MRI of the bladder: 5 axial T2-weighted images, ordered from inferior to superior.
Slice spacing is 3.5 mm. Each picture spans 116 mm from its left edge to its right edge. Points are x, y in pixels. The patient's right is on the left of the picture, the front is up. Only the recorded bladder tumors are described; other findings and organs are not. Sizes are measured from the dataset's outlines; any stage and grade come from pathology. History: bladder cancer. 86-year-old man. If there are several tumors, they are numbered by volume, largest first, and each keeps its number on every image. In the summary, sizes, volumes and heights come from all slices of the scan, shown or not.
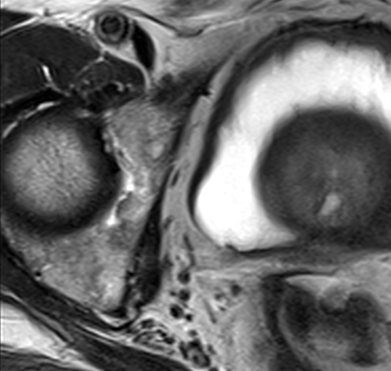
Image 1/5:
The slice passes just below the recorded tumor.
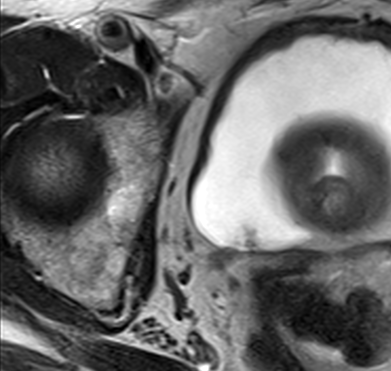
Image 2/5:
A tumor is seen on the patient's right; it measures 9 x 7 mm on this slice. It is larger on other slices. Position: tumor (250, 233).
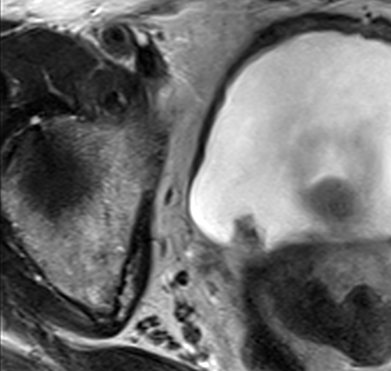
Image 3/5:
A tumor on the patient's right measures 13 x 11 mm in this plane. Position: tumor (245, 233).
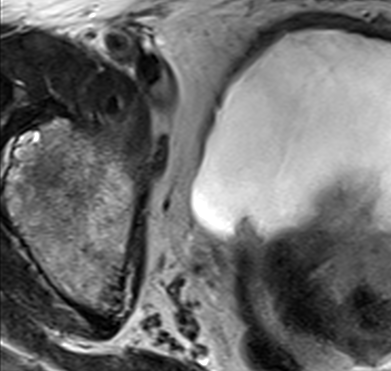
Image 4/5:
A tumor on the patient's right measures 11 x 7 mm in this plane. Position: tumor (243, 233).
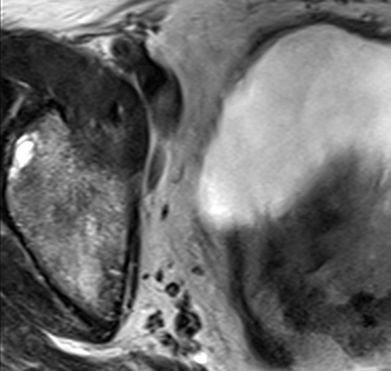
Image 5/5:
The slice passes just above the recorded tumor.
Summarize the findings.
A single bladder tumor is recorded. The tumor: 13 x 11 mm on the patient's right; largest cross-section at or near image 3. Pathology result: pT1, invading subepithelial connective tissue; high grade.